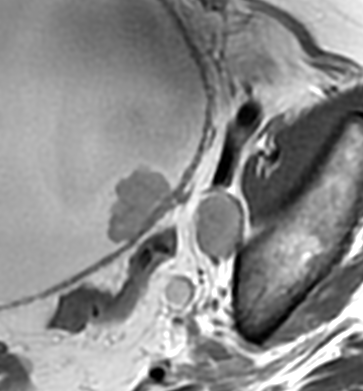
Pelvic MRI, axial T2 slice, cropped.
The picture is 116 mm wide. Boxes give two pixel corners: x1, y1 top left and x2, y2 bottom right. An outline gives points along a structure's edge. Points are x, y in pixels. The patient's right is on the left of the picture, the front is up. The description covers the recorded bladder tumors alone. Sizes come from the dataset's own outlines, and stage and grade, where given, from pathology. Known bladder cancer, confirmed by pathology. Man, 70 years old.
A bladder mass is seen on the patient's left; it measures 27 x 18 mm on this slice.
The bladder mass lies at box x1=108 y1=166 x2=173 y2=244.
Pathology result: pT1, invading subepithelial connective tissue; high grade.